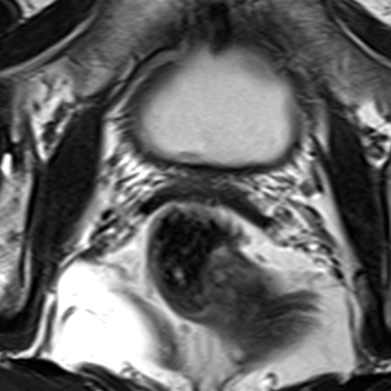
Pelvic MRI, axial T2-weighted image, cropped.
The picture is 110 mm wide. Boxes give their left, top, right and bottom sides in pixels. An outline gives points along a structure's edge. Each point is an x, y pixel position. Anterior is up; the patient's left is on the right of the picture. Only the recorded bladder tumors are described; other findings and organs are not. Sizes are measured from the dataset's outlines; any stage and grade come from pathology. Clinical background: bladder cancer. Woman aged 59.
A tumor measures 9 x 4 mm in this plane.
Tumor: box left=178, top=149, right=206, bottom=162.
Pathology recorded a low-grade, non-muscle-invasive tumor (pTa).